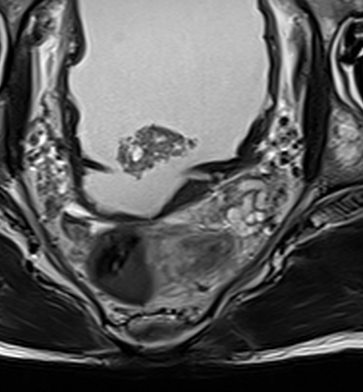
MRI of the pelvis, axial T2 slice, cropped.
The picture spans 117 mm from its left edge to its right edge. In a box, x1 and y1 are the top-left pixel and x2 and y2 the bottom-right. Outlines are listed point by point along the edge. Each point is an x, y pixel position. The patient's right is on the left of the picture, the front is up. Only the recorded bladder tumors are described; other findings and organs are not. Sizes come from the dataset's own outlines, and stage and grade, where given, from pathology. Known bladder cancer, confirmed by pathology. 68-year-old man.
A bladder mass measures 28 x 18 mm in this plane.
The bladder mass is seen at box x1=114 y1=124 x2=196 y2=182.
Recorded pathology: non-muscle-invasive, Ta.